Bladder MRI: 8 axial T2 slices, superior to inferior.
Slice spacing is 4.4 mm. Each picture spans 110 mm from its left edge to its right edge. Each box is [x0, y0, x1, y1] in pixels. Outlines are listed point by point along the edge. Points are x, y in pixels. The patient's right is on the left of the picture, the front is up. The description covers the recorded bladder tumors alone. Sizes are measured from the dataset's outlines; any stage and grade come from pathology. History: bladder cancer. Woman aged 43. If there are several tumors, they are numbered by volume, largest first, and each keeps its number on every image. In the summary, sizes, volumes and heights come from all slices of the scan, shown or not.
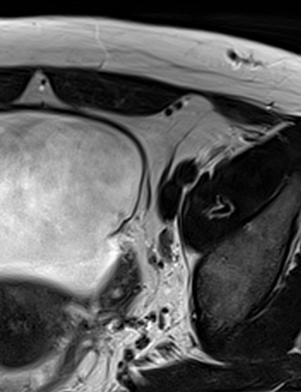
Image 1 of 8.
The slice passes just above the recorded tumor.
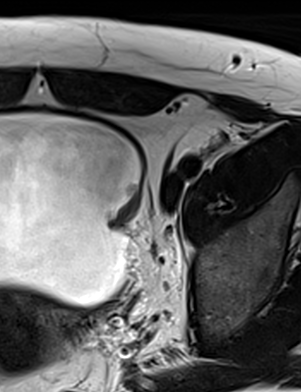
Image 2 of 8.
A mass on the patient's left measures 20 x 7 mm in this plane. This slice lies above its largest section. Position: mass outline 131,182 136,182 137,189 136,203 129,208 131,213 120,225 122,230 108,228 107,223 108,220 117,213 119,206 129,199 127,185.
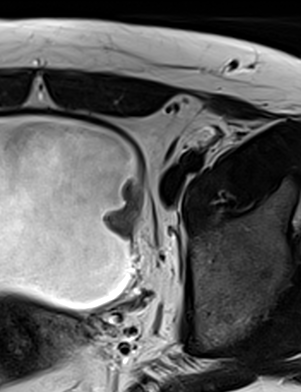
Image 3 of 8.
There is a mass on the patient's left, 23 x 12 mm on this image. Position: mass box [101, 178, 133, 241].
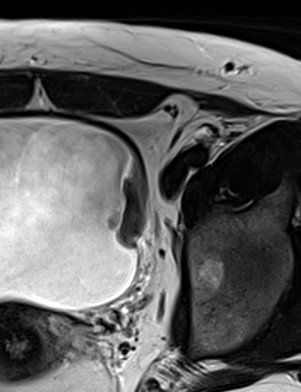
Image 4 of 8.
There is a mass on the patient's left, 34 x 12 mm on this image. Position: mass box [110, 156, 143, 248].
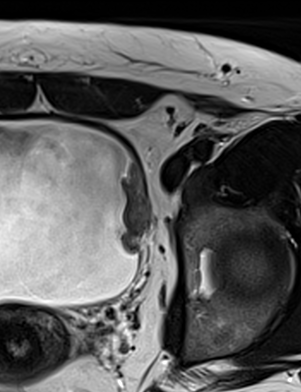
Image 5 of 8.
A mass to the patient's left of the midline measures 35 x 11 mm in this plane. Position: mass box [120, 159, 146, 254].
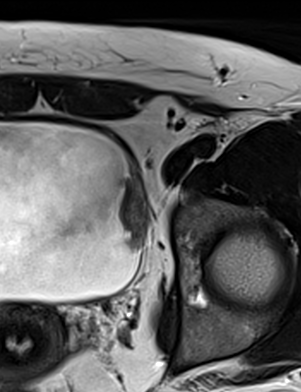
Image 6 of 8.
There is a mass to the patient's left of the midline, 30 x 10 mm on this image. Position: mass box [117, 171, 143, 253].
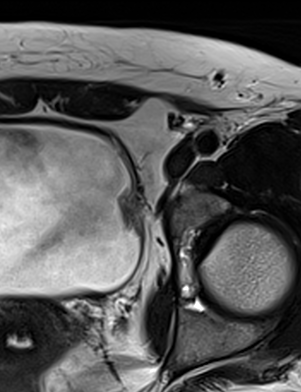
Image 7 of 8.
A mass on the patient's left measures 20 x 8 mm in this plane. This slice lies below its largest section. Position: mass box [117, 183, 141, 237].
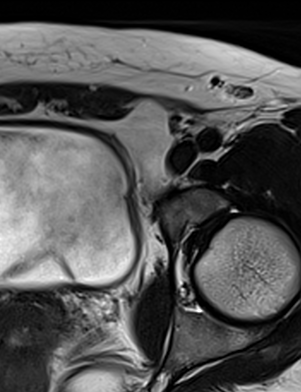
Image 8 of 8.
This image lies below the recorded tumor.
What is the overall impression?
- There is one recorded bladder tumor.
- The tumor: 34 x 12 x 26 mm to the patient's left of the midline, about 4 mL; largest cross-section at or near image 4.
- Pathology result: pT2, invading muscle; high grade.